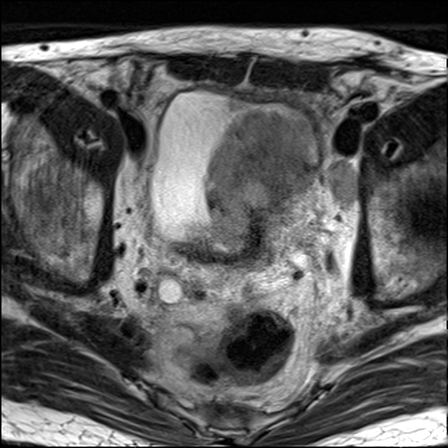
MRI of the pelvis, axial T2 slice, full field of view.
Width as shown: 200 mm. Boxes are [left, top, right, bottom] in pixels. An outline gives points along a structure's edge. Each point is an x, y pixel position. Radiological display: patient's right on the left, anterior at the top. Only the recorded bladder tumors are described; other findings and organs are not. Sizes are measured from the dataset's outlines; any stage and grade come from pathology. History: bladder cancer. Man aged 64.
A bladder mass measures 68 x 50 mm in this plane.
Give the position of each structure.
Bladder mass: outline 248,109 300,118 319,163 318,179 315,191 296,203 279,224 245,249 230,251 210,233 200,191 217,139.
Pathology result: pT3, invading perivesical tissue; high grade.